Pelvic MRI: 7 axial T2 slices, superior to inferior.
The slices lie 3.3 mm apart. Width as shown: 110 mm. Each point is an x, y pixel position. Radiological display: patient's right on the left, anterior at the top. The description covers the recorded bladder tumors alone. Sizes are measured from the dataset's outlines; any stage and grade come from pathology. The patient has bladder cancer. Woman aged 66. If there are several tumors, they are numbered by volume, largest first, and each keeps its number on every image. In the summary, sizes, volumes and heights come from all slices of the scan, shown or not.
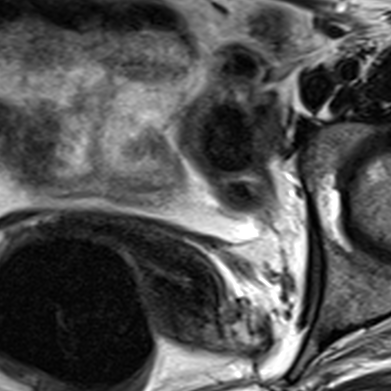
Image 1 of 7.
The slice passes just above the recorded tumor.
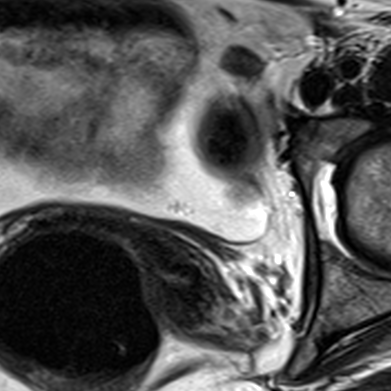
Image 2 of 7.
There are two recorded tumor areas on this image, sized in this plane. Tumor (larger area) at (179, 206): 9 x 6 mm to the patient's left of the midline, largest section on another slice. Tumor (smaller area) at (217, 228): 5 x 3 mm to the patient's left of the midline.
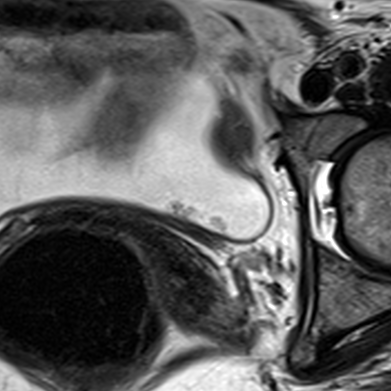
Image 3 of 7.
There is a tumor on the patient's left, 2.1 x 0.5 cm on this image. Position: tumor (217, 221).
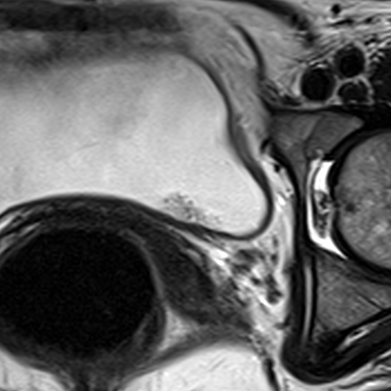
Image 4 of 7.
There is a tumor on the patient's left, 2.1 x 0.8 cm on this image. Position: tumor (177, 203).
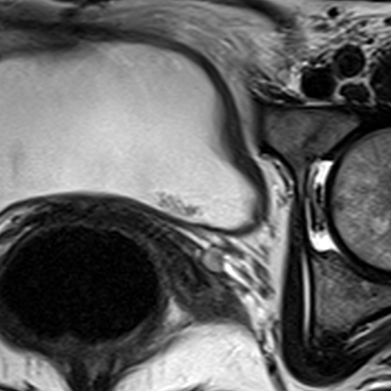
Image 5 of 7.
A tumor is seen to the patient's left of the midline; it measures 1.7 x 0.7 cm on this slice. Position: tumor (168, 201).
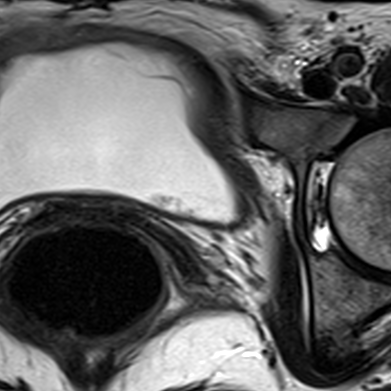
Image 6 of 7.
A tumor on the patient's left measures 1.6 x 0.6 cm in this plane. Position: tumor (177, 206).
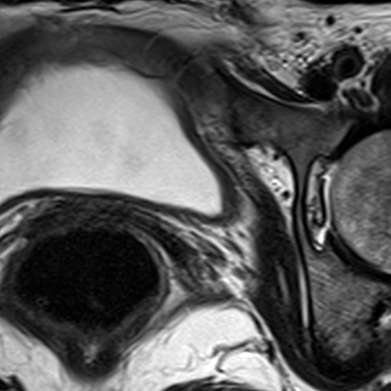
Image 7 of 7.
The slice passes just below the recorded tumor.
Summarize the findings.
- There is one recorded bladder tumor.
- The tumor: 2.1 x 0.8 x 1.6 cm on the patient's left; largest cross-section at or near image 4.
- Pathology: non-muscle-invasive bladder cancer, pTa, low grade.